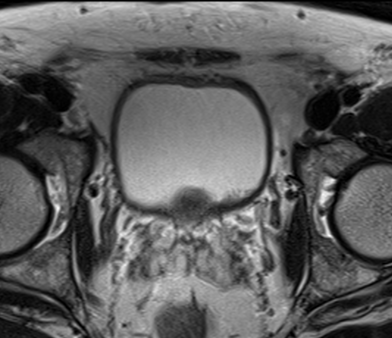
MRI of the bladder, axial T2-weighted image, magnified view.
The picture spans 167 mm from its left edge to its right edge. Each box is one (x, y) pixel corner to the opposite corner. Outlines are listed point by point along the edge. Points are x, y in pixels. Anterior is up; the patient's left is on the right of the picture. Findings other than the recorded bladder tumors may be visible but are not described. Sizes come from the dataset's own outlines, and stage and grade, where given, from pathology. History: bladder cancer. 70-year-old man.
A bladder mass to the patient's left of the midline measures 18 x 8 mm in this plane. Its largest section is on another slice.
[{"name": "bladder mass", "at": "box (219, 187) to (258, 205)"}]